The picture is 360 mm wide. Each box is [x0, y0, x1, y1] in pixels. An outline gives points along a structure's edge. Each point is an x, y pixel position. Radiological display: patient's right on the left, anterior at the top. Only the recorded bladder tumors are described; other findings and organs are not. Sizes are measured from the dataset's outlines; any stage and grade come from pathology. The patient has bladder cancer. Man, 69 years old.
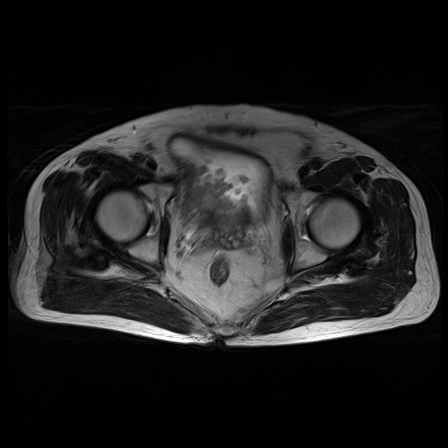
Pelvic MRI, T2-weighted axial section, full field of view.
A tumor measures 5.6 x 4.7 cm in this plane.
[{"name": "tumor", "at": "box [187, 165, 249, 214]"}]
Pathology: non-muscle-invasive bladder cancer, pT1, high grade.